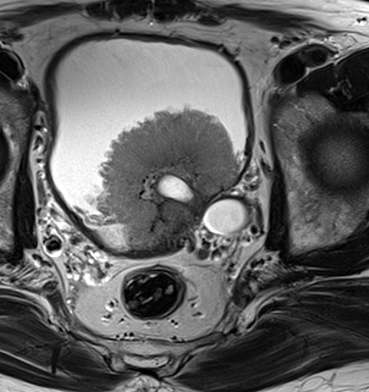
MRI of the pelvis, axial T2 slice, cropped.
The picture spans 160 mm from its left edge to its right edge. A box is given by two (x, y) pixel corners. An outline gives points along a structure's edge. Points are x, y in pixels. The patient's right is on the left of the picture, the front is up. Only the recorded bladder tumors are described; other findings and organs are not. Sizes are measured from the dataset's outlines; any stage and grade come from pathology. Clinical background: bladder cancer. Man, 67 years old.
Findings: A mass measures 71 x 58 mm in this plane.
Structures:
- Mass: box (82, 102)-(240, 248)
Pathology: muscle-invasive bladder cancer, pT4, low grade.